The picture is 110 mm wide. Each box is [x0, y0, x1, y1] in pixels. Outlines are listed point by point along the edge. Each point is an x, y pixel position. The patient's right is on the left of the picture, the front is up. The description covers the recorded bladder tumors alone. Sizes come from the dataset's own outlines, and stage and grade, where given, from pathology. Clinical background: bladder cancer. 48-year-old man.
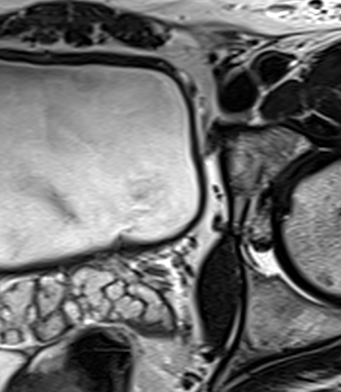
MRI of the bladder, axial T2-weighted image, close-up.
Findings: A tumor is seen to the patient's left of the midline; it measures 8 x 4 mm on this slice. Its largest section is on another slice.
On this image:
- Tumor: box [113, 225, 131, 240]